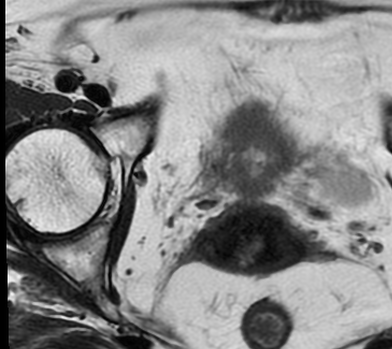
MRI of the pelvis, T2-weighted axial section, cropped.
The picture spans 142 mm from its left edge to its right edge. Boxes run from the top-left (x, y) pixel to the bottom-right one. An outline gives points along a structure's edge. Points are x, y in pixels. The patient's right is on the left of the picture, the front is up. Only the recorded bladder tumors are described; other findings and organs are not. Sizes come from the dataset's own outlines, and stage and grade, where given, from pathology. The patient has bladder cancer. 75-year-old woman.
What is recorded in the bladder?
There is a mass, 37 x 36 mm on this image.
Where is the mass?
Box (202, 98) to (298, 198).
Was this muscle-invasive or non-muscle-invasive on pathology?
Pathology recorded a high-grade, muscle-invasive tumor (pT3).